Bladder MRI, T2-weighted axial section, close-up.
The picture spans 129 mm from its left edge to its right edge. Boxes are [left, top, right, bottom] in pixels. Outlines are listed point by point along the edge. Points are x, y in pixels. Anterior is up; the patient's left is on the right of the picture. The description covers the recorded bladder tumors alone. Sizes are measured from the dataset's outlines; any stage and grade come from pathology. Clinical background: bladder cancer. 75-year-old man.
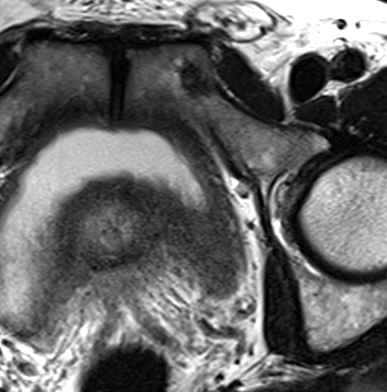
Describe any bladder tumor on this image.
A bladder mass on the patient's left measures 24 x 10 mm in this plane. Its largest section is on another slice.
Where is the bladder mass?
Box [180, 208, 229, 263].